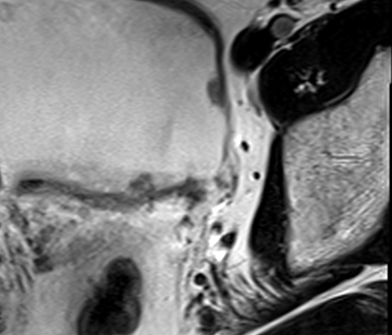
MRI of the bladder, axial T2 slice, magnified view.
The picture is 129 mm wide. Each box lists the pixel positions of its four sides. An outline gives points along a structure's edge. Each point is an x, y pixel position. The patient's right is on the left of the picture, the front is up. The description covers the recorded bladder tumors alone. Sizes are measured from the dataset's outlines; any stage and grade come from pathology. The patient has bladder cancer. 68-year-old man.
[{"name": "tumor area 1", "at": "outline (143, 168) (149, 170) (154, 175) (170, 175) (170, 179) (162, 185) (152, 187) (147, 190) (126, 189) (124, 187) (124, 179)"}, {"name": "tumor area 2", "at": "box left=205, top=76, right=223, bottom=107"}]
Two tumor areas are recorded; sizes are in this plane. Area 1: 1.6 x 0.8 cm. Area 2: 1.1 x 0.6 cm to the patient's left of the midline.
Each is recorded as non-muscle-invasive (pT1), high grade.